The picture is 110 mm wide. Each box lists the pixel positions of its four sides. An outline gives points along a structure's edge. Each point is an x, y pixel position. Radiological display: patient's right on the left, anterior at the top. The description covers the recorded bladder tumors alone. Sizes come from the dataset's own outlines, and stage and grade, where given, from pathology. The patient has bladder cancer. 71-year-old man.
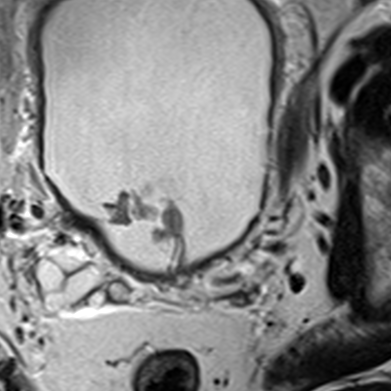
MRI of the pelvis, axial T2 slice.
A mass measures 2.9 x 1.7 cm in this plane.
The mass is seen at outline (123, 188) (130, 192) (136, 190) (143, 201) (161, 210) (168, 199) (174, 201) (185, 223) (181, 232) (185, 239) (183, 263) (168, 268) (177, 252) (177, 241) (170, 234) (152, 243) (159, 221) (136, 219) (130, 226) (108, 221) (110, 212) (103, 201) (114, 201).
On pathology this was non-muscle-invasive (Ta, non-invasive papillary carcinoma) and low grade.